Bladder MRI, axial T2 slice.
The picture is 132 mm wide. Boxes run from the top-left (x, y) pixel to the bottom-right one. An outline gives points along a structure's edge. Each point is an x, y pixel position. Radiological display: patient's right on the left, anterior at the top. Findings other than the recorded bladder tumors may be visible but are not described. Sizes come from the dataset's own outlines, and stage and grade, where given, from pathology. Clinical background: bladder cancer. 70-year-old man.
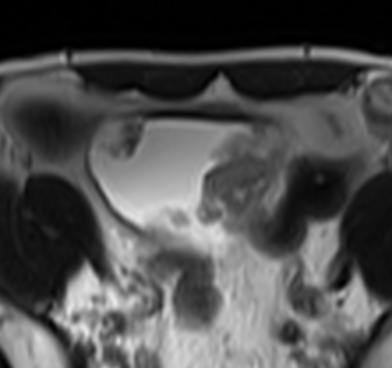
There is a mass, 36 x 24 mm on this image. Its largest section is on another slice.
Mass: box (201, 141) to (282, 232).